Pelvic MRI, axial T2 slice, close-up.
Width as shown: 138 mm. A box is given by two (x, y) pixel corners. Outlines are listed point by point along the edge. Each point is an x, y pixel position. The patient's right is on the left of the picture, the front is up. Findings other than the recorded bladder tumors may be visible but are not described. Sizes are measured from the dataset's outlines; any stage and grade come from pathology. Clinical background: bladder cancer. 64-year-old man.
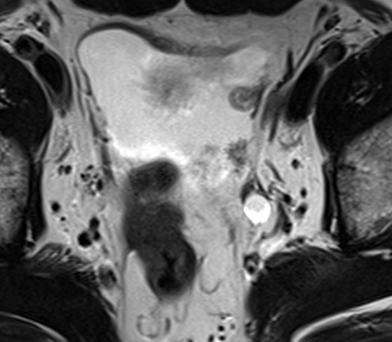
Tumor area 1: outline (261, 77) (264, 77) (266, 84) (257, 93) (252, 108) (247, 110) (233, 108) (229, 103) (231, 89) (236, 85) (254, 89) (259, 85).
Tumor area 2: outline (263, 78) (254, 103) (247, 110) (241, 110) (229, 103) (227, 98) (240, 85) (256, 84).
Tumor area 3 lies at box (223, 138)-(247, 176).
There are three recorded tumor areas on this image, sized in this plane. Area 1: 17 x 11 mm on the patient's left, largest section on another slice. Area 2: 15 x 9 mm on the patient's left. Area 3: 14 x 9 mm to the patient's left of the midline. Some of the recorded areas overlap.
Each is recorded as non-muscle-invasive (pTa), high grade.